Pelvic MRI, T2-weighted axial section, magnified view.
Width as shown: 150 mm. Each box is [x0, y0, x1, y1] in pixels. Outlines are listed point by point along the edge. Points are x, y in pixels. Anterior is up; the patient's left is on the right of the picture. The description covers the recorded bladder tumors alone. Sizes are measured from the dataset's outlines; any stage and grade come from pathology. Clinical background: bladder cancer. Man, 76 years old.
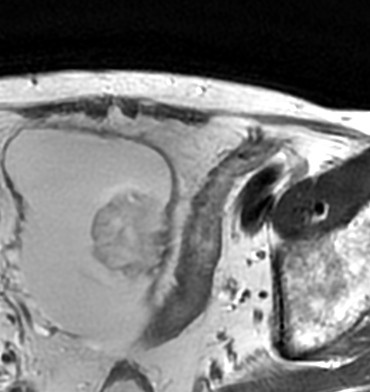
A tumor measures 38 x 33 mm in this plane.
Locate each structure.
Tumor: outline 120,188 158,200 168,224 172,238 168,255 149,274 127,274 122,266 111,267 94,250 92,219.
Pathology: muscle-invasive bladder cancer, pT2, high grade.